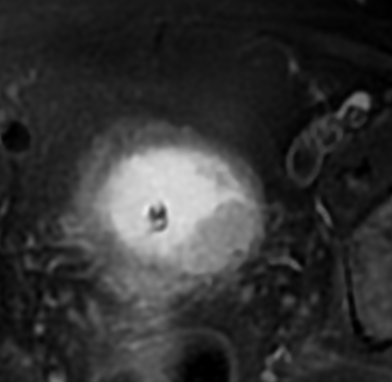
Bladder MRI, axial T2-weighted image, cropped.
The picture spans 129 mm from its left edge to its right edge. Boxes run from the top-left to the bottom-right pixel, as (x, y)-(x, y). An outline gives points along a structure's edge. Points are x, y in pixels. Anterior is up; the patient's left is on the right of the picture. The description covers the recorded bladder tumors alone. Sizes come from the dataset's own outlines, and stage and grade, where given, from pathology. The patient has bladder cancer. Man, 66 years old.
A bladder mass is seen on the patient's left; it measures 3.6 x 2.3 cm on this slice.
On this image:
- Bladder mass: outline (217, 202) (247, 204) (257, 215) (253, 243) (230, 262) (225, 275) (200, 275) (165, 266) (161, 262) (168, 251) (176, 247) (204, 219) (206, 208)
Pathology recorded a low-grade, non-muscle-invasive tumor (pT1).